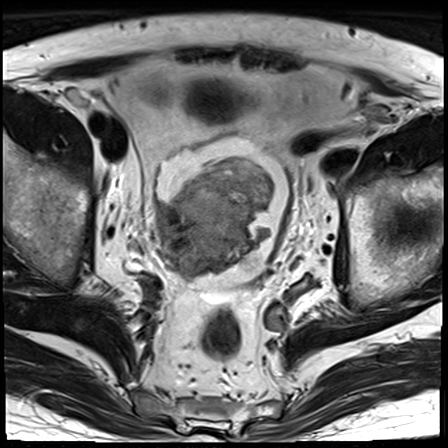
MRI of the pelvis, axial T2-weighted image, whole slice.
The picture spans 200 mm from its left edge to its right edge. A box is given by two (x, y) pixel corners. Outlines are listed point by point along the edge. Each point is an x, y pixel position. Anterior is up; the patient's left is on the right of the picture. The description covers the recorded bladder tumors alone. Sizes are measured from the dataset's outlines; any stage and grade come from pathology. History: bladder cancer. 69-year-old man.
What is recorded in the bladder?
A mass measures 6.2 x 5.4 cm in this plane.
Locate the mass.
Box (151, 157)-(273, 279).
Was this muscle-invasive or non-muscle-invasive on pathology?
Pathology: muscle-invasive bladder cancer, pT2, high grade.